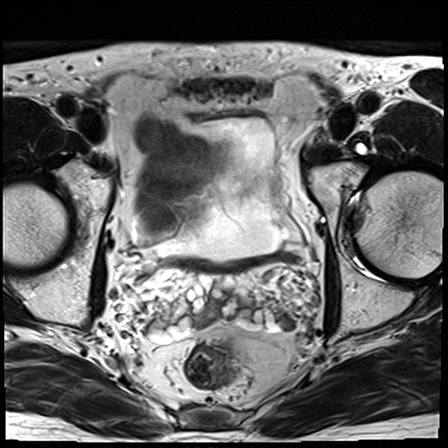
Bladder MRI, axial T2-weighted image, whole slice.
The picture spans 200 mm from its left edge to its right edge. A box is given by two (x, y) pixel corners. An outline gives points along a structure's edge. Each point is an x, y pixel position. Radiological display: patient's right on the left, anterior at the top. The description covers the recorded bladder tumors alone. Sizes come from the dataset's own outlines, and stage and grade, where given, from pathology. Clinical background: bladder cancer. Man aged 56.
There is a bladder tumor to the patient's left of the midline, 3 x 2 mm on this image. This slice lies above its largest section.
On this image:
- Bladder tumor: box (277, 224)-(282, 229)